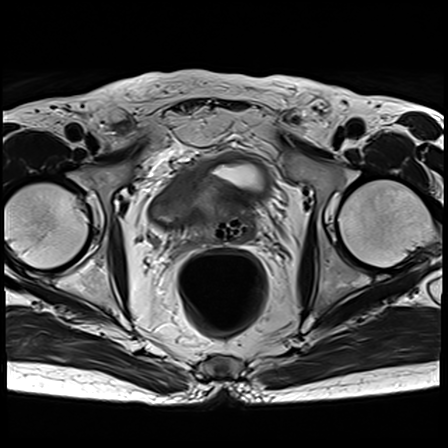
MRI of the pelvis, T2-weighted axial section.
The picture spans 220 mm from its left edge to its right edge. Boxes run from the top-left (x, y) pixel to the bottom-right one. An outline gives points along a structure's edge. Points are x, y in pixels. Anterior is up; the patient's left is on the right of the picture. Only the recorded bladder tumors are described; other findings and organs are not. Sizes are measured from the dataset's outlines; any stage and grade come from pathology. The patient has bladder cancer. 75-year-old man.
A mass is seen to the patient's right of the midline; it measures 41 x 19 mm on this slice. This slice lies below its largest section.
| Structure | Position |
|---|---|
| mass | outline 203,160 214,160 214,163 193,188 179,219 154,214 151,212 153,202 172,177 185,167 |